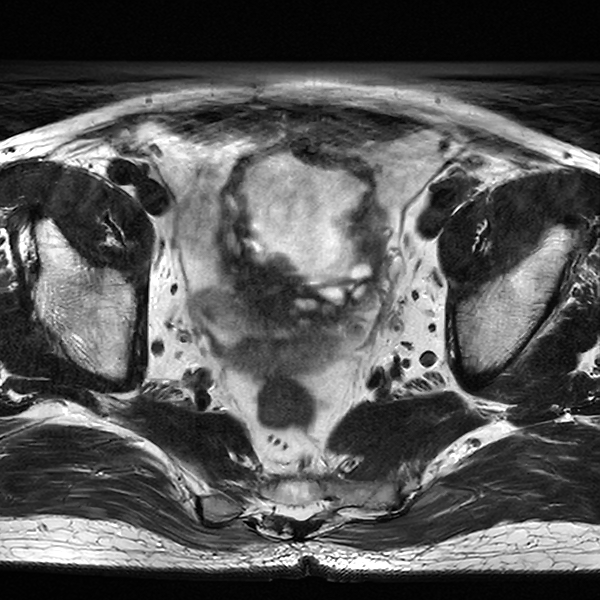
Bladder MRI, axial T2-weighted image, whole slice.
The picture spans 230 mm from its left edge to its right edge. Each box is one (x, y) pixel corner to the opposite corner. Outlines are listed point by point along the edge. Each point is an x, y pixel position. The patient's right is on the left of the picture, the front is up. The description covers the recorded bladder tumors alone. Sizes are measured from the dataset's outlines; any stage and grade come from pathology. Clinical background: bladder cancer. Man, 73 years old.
There is a bladder mass, 1.5 x 1.0 cm on this image. Its largest section is on another slice.
Bladder mass: outline 276,250 289,254 297,263 297,266 290,272 275,274 263,268 260,264 260,256.